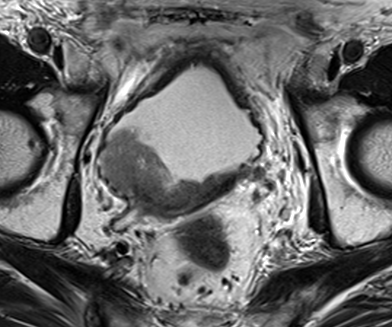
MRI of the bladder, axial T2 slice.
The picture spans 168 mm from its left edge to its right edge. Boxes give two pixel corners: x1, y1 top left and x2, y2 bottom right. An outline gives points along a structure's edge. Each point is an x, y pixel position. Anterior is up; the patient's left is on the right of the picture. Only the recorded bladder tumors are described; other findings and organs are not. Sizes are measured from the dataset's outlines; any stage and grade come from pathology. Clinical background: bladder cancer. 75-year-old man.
A mass measures 6.7 x 3.7 cm in this plane.
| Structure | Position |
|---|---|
| mass | outline 121,127 137,127 139,134 134,137 156,152 172,172 175,182 194,179 201,184 203,175 242,165 248,166 249,175 241,177 210,200 195,203 185,211 159,211 146,203 118,194 95,171 96,159 |
Pathology result: pT2, invading muscle; high grade.